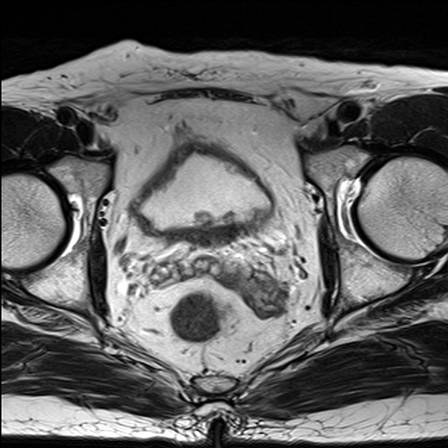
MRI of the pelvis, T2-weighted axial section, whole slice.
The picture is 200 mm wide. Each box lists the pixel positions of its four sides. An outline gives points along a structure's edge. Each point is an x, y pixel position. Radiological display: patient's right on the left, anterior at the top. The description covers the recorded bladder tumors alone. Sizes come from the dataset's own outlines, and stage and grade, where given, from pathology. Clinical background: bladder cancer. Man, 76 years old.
A bladder tumor measures 19 x 9 mm in this plane.
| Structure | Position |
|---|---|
| bladder tumor | outline (227, 210) (233, 210) (234, 219) (227, 217) (220, 221) (214, 221) (206, 216) (202, 216) (200, 217) (202, 223) (199, 224) (193, 220) (193, 213) (196, 212) (207, 212) (214, 219) (220, 219) |
Pathology: muscle-invasive bladder cancer, pT2, high grade.